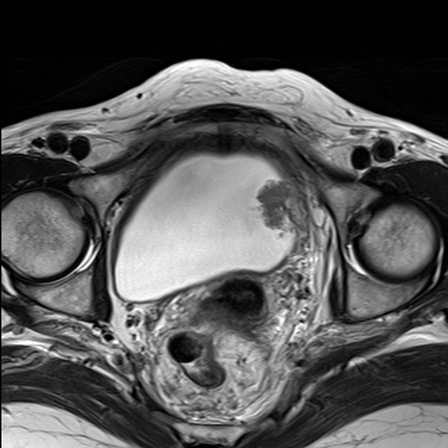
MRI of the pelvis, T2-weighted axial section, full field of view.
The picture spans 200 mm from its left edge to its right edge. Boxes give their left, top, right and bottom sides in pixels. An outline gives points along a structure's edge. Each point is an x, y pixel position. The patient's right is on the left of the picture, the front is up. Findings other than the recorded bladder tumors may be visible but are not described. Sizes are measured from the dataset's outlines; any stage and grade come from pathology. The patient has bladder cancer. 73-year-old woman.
A bladder mass to the patient's left of the midline measures 2.8 x 2.3 cm in this plane.
[{"name": "bladder mass", "at": "outline (268, 179) (283, 181) (301, 200) (303, 226) (293, 233) (284, 233) (282, 238) (277, 238) (282, 231) (265, 226) (258, 212) (251, 207) (261, 203) (256, 199) (258, 191)"}]
Pathology result: pTa, non-invasive papillary carcinoma; high grade.